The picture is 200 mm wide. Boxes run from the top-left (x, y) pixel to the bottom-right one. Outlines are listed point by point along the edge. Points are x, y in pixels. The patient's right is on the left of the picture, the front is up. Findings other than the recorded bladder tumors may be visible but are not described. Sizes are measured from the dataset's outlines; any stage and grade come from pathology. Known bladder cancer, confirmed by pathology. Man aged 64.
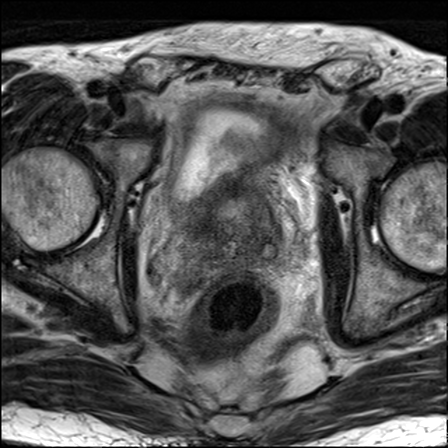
Bladder MRI, axial T2 slice.
A bladder tumor is seen; it measures 4.8 x 2.6 cm on this slice. This slice lies below its largest section.
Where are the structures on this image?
The bladder tumor is seen at box (202, 116) to (303, 181).